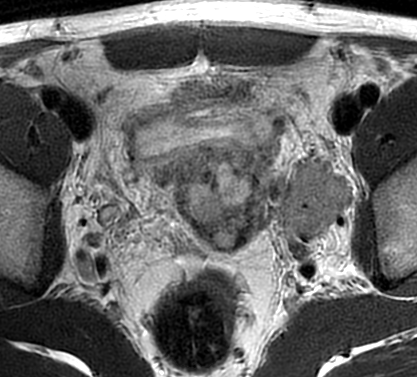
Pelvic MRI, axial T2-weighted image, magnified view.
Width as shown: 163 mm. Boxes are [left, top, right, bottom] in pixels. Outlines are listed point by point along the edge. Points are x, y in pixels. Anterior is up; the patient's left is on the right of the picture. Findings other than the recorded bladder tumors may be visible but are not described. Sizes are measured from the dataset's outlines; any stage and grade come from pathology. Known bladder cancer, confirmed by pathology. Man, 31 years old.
There is a tumor, 5.9 x 5.2 cm on this image.
The tumor is seen at outline 280,117 283,133 261,218 237,248 209,248 185,224 175,200 176,183 151,182 143,159 192,142 250,133.
Recorded pathology: muscle-invasive, T4.